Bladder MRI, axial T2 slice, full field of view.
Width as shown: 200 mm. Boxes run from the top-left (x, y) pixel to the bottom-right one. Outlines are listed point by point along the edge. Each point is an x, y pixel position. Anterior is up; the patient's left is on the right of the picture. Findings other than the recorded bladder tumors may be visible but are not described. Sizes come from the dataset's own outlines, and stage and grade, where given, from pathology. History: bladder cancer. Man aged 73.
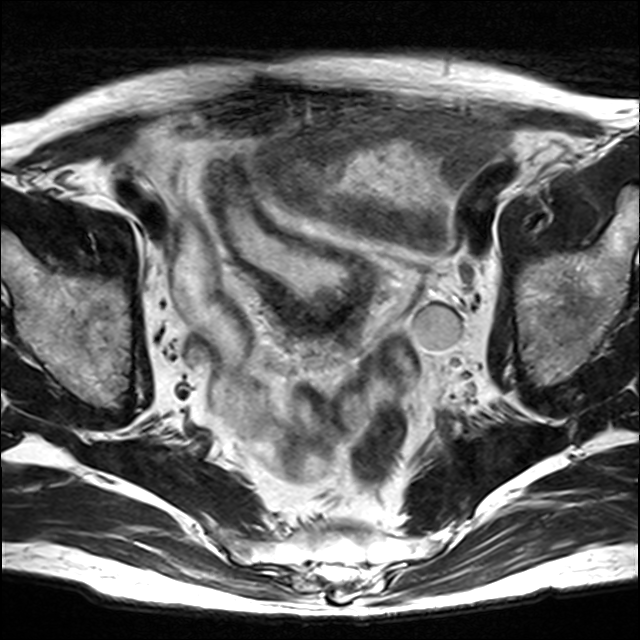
A mass is seen; it measures 1.9 x 1.1 cm on this slice. This slice lies above its largest section.
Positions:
- Mass: box (311, 278) to (364, 321)